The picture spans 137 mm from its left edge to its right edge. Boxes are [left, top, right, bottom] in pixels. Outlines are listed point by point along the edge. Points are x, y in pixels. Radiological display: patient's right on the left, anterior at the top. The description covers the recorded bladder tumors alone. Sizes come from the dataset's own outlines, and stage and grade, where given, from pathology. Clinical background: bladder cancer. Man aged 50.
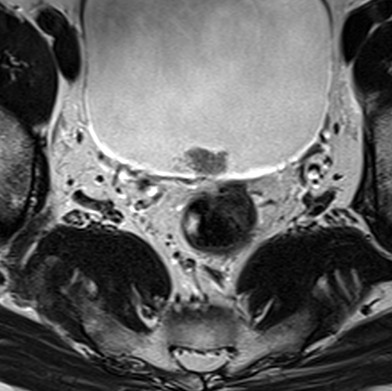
Pelvic MRI, axial T2-weighted image, close-up.
A tumor measures 21 x 14 mm in this plane.
Tumor: box [171, 145, 228, 178].
Pathology result: pTa, non-invasive papillary carcinoma; high grade.